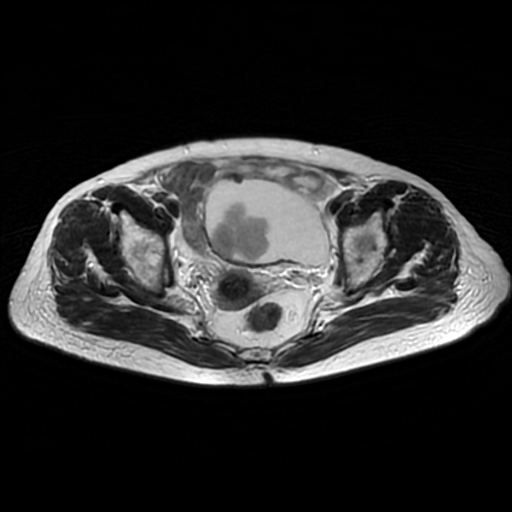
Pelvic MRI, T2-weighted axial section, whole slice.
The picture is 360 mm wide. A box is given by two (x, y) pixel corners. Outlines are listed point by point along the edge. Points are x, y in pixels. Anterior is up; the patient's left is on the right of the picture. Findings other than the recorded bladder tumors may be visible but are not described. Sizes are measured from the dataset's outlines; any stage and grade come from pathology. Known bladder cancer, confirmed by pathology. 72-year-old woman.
There is a mass, 44 x 43 mm on this image.
The mass is seen at outline (238, 201) (246, 204) (246, 216) (266, 218) (271, 229) (262, 233) (269, 245) (257, 259) (236, 252) (231, 253) (231, 258) (224, 258) (212, 248) (210, 240) (214, 227) (218, 222) (224, 222) (224, 213).
Pathology: muscle-invasive bladder cancer, pT2, high grade.